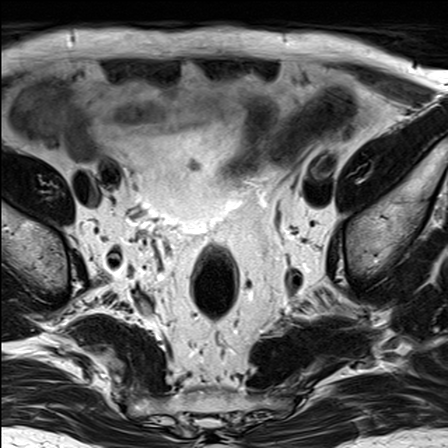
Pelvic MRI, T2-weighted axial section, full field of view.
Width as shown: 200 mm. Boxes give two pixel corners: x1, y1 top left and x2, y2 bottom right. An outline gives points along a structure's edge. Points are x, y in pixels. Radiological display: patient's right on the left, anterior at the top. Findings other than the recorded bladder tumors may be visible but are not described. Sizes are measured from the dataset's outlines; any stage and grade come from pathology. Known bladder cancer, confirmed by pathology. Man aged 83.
Findings: There is a tumor, 8 x 7 mm on this image.
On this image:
- Tumor: box x1=185 y1=157 x2=202 y2=171
Pathology result: pTa, non-invasive papillary carcinoma; low grade.